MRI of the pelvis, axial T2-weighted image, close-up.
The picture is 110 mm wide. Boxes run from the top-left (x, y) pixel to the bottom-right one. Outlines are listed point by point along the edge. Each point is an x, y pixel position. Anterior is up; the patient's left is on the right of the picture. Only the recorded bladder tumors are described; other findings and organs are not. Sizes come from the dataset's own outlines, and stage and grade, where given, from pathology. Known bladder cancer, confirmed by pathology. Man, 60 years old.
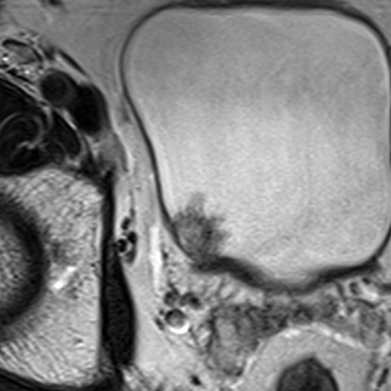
There is a tumor to the patient's right of the midline, 1.9 x 1.5 cm on this image.
[{"name": "tumor", "at": "box (172, 192) to (231, 255)"}]
On pathology this was non-muscle-invasive (Ta, non-invasive papillary carcinoma) and low grade.